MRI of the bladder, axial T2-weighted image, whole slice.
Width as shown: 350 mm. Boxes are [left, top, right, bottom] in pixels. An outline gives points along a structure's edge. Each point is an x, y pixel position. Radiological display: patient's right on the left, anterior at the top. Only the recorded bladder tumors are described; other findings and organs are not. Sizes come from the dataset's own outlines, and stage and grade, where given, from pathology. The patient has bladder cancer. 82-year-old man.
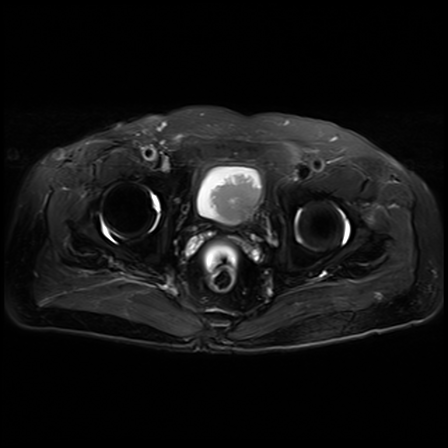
[{"name": "mass", "at": "box [207, 174, 262, 223]"}]
A mass measures 4.5 x 3.9 cm in this plane.
On pathology this was muscle-invasive (T2, invading muscle) and high grade.